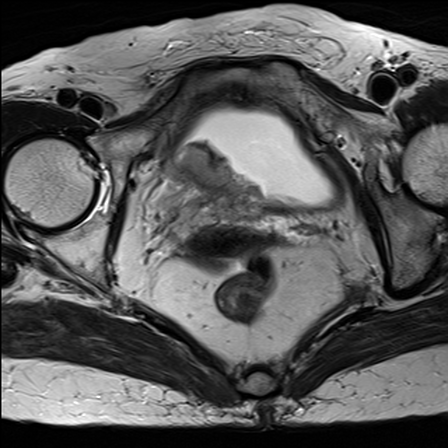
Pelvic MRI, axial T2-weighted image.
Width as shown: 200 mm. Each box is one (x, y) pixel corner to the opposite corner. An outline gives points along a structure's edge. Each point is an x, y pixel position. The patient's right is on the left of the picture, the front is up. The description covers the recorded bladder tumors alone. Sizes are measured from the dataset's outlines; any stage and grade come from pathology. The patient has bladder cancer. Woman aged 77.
A mass measures 52 x 19 mm in this plane.
The mass is seen at outline 195,140 209,140 226,156 234,168 241,170 255,181 263,195 275,200 279,206 261,205 242,191 228,191 221,185 205,184 188,167 178,163 177,151 184,144.
Recorded pathology: muscle-invasive, T2.